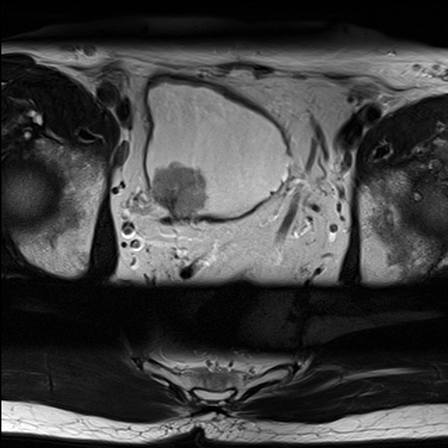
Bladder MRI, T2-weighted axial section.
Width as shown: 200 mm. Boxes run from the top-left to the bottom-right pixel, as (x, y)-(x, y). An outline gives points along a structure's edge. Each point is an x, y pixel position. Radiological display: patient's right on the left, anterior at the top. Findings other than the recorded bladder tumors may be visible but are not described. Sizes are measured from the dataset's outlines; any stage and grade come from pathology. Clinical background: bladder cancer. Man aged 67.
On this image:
- Bladder mass: outline (172, 163) (199, 170) (205, 181) (205, 203) (192, 214) (175, 216) (151, 193) (154, 168)
A bladder mass on the patient's right measures 2.8 x 2.4 cm in this plane.
Pathology result: pTa, non-invasive papillary carcinoma; low grade.